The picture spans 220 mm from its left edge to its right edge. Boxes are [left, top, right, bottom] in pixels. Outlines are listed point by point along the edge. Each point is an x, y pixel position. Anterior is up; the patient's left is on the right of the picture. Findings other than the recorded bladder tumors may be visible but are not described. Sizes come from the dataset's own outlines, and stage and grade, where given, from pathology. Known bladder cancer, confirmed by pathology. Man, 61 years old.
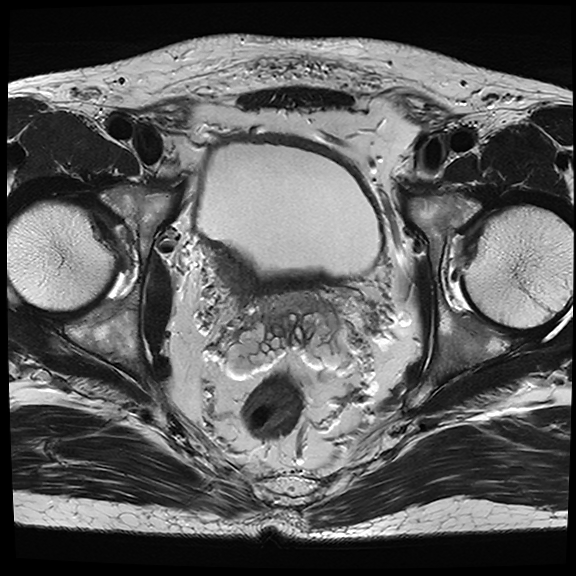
MRI of the pelvis, axial T2 slice, full field of view.
Mass: box [210, 243, 257, 305].
A mass to the patient's right of the midline measures 2.5 x 1.5 cm in this plane. It is larger on other slices.